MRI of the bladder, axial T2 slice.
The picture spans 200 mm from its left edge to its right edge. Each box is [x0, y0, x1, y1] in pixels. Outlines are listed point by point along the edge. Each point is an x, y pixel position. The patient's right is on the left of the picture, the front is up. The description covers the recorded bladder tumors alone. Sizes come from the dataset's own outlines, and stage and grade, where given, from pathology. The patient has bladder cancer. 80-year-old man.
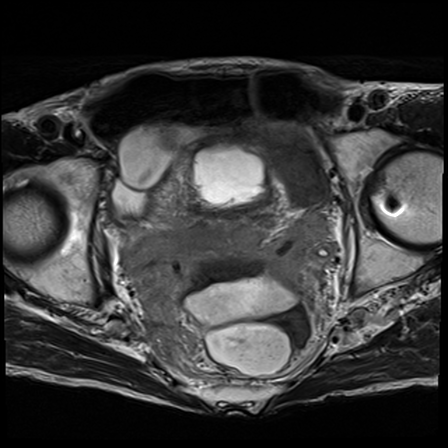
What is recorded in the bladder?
A bladder tumor measures 104 x 89 mm in this plane.
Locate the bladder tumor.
Box [115, 161, 336, 362].
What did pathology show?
Pathology recorded a high-grade, muscle-invasive tumor (pT4).